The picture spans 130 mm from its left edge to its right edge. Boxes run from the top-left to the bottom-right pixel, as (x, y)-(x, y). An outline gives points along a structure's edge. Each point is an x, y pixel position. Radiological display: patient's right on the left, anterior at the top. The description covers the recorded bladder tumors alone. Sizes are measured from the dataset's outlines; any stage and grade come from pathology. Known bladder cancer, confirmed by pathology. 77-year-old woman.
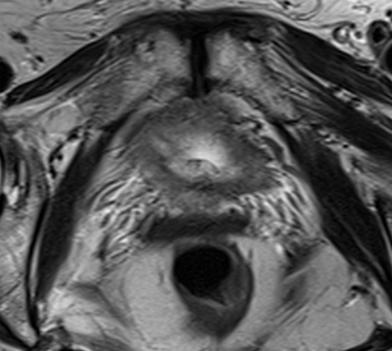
MRI of the bladder, axial T2-weighted image, magnified view.
A bladder mass measures 24 x 10 mm in this plane. Its largest section is on another slice.
[{"name": "bladder mass", "at": "outline (157, 140) (168, 141) (179, 155) (194, 157) (198, 160) (209, 162) (217, 172) (207, 173) (202, 181) (188, 181) (173, 175) (164, 168) (155, 153)"}]